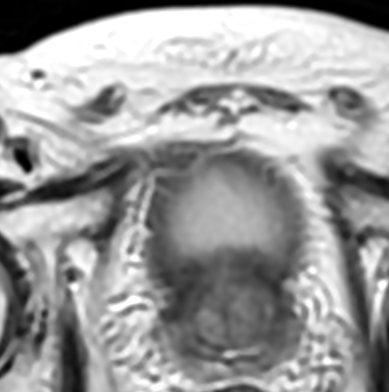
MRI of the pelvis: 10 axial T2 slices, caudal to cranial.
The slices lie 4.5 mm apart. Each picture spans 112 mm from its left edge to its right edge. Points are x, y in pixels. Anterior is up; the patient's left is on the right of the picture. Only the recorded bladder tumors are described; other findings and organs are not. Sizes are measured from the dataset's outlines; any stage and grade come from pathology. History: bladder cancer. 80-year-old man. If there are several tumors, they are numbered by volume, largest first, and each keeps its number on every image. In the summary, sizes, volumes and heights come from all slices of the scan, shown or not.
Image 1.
This image lies below the recorded tumors.
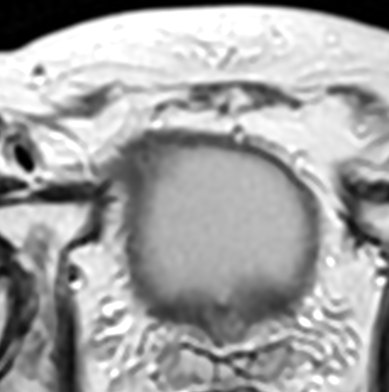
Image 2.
Tumor 2 at (157, 167): 13 x 13 mm on the patient's right, larger on other slices.
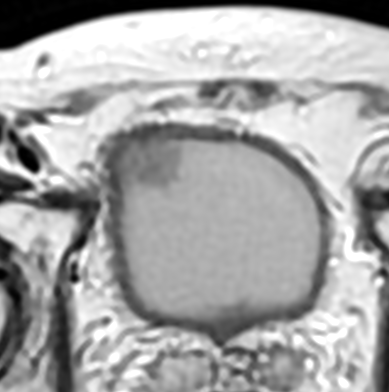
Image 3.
Tumor 2 at (155, 162): 23 x 22 mm to the patient's right of the midline.
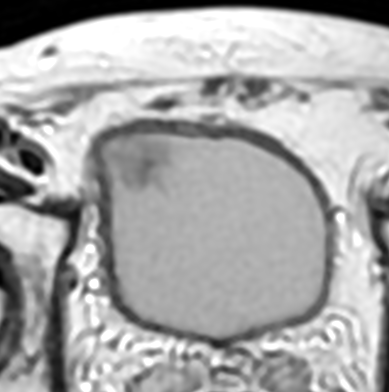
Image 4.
Tumor 2 at (140, 160): 22 x 17 mm on the patient's right.
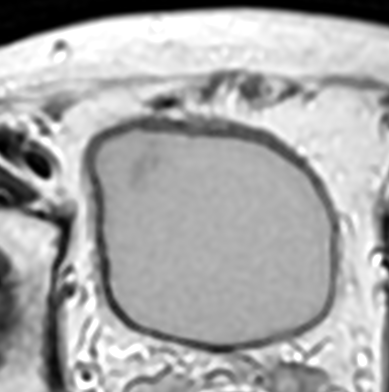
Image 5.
Two tumor areas are recorded; sizes are in this plane. Tumor 2 at (138, 182): 13 x 6 mm on the patient's right, largest section on another slice. Tumor 3 at (145, 162): 14 x 7 mm to the patient's right of the midline. The recorded areas partly overlap.
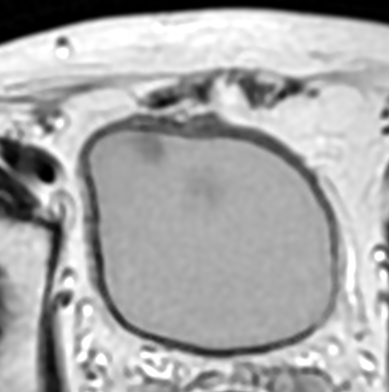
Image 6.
Two tumor areas are recorded; sizes are in this plane. Tumor 1 at (204, 184): 18 x 14 mm, largest section on another slice. Tumor 3 at (148, 148): 12 x 9 mm on the patient's right.
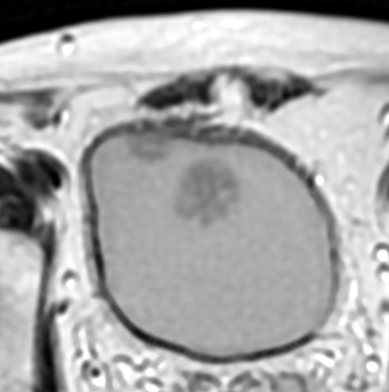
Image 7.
Two tumor areas are recorded; sizes are in this plane. Tumor 1 at (206, 187): 23 x 19 mm. Tumor 3 at (145, 148): 17 x 9 mm to the patient's right of the midline.
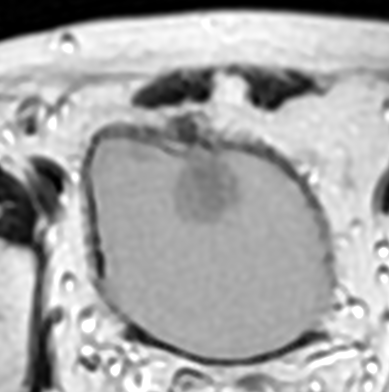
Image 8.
Two tumor areas are recorded; sizes are in this plane. Tumor 1 at (204, 189): 25 x 19 mm. Tumor 3 at (138, 150): 11 x 7 mm on the patient's right.
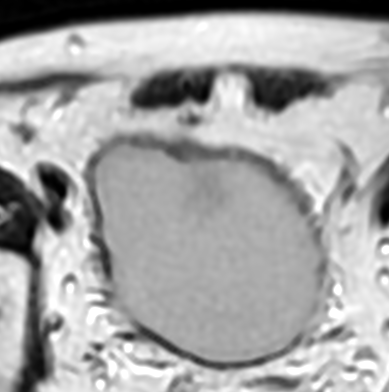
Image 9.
Tumor 1 at (211, 184): 18 x 14 mm, largest section on another slice.
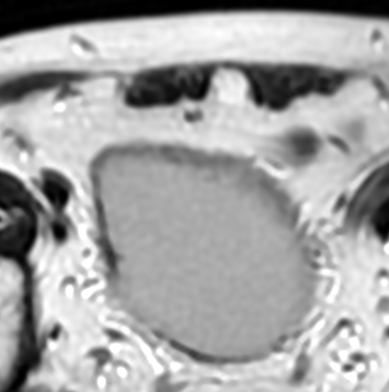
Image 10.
This image lies above the recorded tumors.
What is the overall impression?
There are three recorded bladder tumors. Tumor 1: 25 x 19 x 18 mm, about 4 mL; largest cross-section at or near image 8. Tumor 2: 23 x 22 x 18 mm to the patient's right of the midline, about 3 mL; largest cross-section at or near image 3. Tumor 3: 17 x 9 x 18 mm on the patient's right; largest cross-section at or near image 7. Pathology, the same for each: non-muscle-invasive, pT1, high grade.